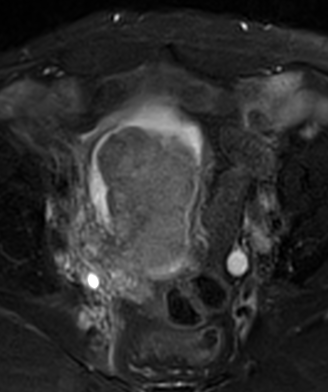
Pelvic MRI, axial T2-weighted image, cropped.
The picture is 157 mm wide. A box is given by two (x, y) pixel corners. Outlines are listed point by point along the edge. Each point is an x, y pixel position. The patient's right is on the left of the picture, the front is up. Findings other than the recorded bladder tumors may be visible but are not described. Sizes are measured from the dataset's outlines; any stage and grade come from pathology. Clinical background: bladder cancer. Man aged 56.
There is a mass, 74 x 56 mm on this image.
The mass occupies box (96, 124)-(197, 271).
Pathology recorded a high-grade, muscle-invasive tumor (pT2).